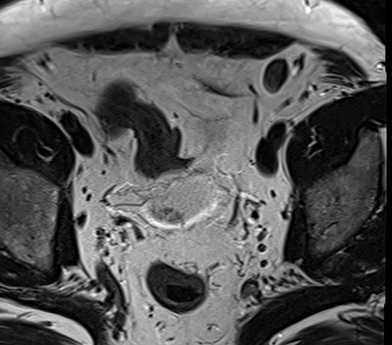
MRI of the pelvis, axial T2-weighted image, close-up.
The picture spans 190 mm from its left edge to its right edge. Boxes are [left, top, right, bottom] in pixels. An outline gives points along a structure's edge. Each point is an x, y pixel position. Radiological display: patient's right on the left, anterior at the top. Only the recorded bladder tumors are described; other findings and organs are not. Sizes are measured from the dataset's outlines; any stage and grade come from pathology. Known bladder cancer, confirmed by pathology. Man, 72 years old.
There is a tumor, 1.8 x 0.9 cm on this image. It is larger on other slices.
Structures:
- Tumor: outline 161,208 172,208 184,212 182,215 184,222 183,226 168,224 151,217 154,209